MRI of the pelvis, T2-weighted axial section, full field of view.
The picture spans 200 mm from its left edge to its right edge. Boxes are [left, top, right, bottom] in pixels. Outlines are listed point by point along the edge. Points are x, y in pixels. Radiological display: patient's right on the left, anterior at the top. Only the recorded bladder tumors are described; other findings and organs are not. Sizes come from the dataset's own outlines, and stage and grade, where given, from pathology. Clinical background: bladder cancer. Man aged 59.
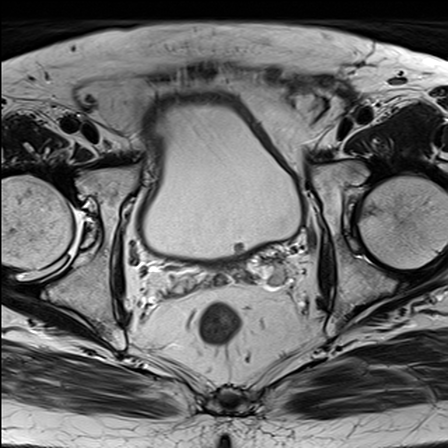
A mass measures 6 x 6 mm in this plane.
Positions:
- Mass: box [234, 242, 243, 254]
Pathology result: pTa, non-invasive papillary carcinoma; high grade.